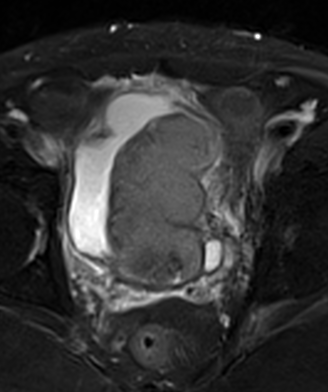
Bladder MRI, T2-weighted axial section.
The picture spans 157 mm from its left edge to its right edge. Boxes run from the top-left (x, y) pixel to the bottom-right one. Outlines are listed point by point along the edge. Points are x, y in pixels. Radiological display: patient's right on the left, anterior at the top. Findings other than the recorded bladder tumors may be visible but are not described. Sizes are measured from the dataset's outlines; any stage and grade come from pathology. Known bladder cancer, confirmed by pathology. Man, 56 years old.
Tumor: outline 174,112 199,115 218,137 204,253 186,280 129,278 105,233 110,159 152,117.
A tumor is seen; it measures 8.6 x 6.1 cm on this slice.
Pathology result: pT2, invading muscle; high grade.